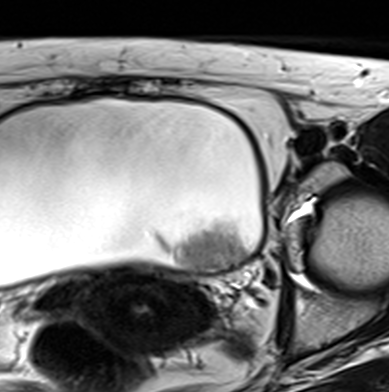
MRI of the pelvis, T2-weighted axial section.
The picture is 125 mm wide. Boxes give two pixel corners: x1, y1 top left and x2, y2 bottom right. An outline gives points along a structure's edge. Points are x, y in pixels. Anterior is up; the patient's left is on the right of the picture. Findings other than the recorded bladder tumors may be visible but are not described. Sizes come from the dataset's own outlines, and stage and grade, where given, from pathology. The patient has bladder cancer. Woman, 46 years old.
There is a bladder mass on the patient's left, 32 x 20 mm on this image. It is larger on other slices.
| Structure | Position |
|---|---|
| bladder mass | outline 220,212 230,216 239,239 251,247 245,259 243,257 224,270 206,270 185,265 175,261 171,253 166,253 154,243 156,230 164,233 171,247 189,232 200,232 206,228 |